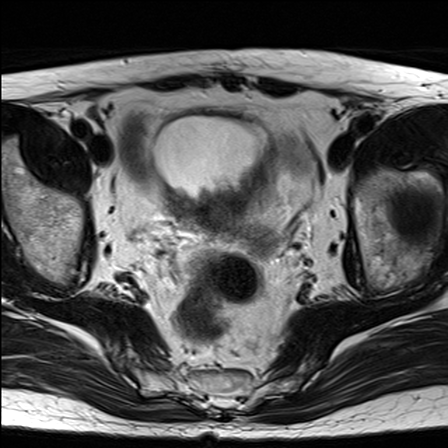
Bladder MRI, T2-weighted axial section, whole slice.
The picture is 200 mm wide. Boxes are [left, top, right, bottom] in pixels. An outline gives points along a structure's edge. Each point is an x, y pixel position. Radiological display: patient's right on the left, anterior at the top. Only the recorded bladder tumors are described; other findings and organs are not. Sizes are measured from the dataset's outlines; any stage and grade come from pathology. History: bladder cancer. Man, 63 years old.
Findings: A bladder mass is seen; it measures 58 x 34 mm on this slice.
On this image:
- Bladder mass: outline 269,133 277,174 245,203 240,221 227,231 213,233 192,217 175,219 161,193 164,182 189,196 196,196 202,186 213,192 219,174 237,185 242,167 254,163 265,143 270,146
Pathology result: pT2, invading muscle; high grade.